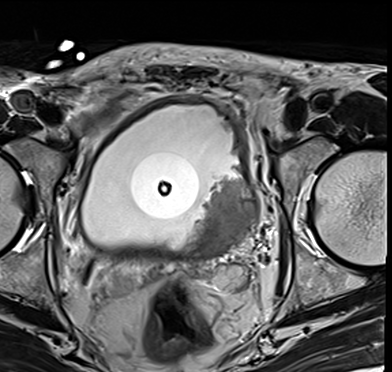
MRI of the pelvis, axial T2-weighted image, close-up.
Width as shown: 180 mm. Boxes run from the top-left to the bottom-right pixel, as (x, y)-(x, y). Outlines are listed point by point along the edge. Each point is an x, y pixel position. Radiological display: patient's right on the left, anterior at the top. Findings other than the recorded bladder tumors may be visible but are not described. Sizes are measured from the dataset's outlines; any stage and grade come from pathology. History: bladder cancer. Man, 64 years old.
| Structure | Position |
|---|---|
| mass | outline (210, 173) (237, 173) (252, 186) (259, 199) (255, 231) (224, 256) (180, 259) (175, 251) (201, 216) |
A mass is seen to the patient's left of the midline; it measures 48 x 33 mm on this slice. This slice lies below its largest section.